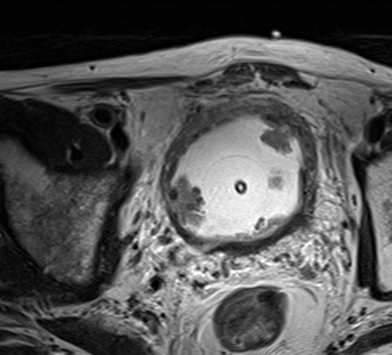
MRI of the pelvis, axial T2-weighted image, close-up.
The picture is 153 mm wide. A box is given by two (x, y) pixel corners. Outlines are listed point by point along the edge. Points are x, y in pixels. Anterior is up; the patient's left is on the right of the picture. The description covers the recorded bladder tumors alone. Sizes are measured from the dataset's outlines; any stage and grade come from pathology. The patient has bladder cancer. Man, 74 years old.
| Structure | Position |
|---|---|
| tumor area 1 | outline (179, 174) (189, 178) (200, 190) (198, 210) (203, 214) (203, 222) (195, 229) (200, 235) (230, 235) (256, 230) (282, 214) (286, 216) (286, 221) (283, 226) (245, 242) (200, 245) (179, 230) (181, 227) (171, 213) (166, 190) (174, 186) |
| tumor area 2 | outline (278, 123) (286, 123) (291, 128) (288, 138) (291, 147) (282, 154) (275, 152) (261, 141) (262, 131) |
Two tumor areas are recorded; sizes are in this plane. Area 1: 4.9 x 2.5 cm. Area 2: 1.4 x 1.2 cm.
Pathology, the same for each: non-muscle-invasive, pT1, high grade.